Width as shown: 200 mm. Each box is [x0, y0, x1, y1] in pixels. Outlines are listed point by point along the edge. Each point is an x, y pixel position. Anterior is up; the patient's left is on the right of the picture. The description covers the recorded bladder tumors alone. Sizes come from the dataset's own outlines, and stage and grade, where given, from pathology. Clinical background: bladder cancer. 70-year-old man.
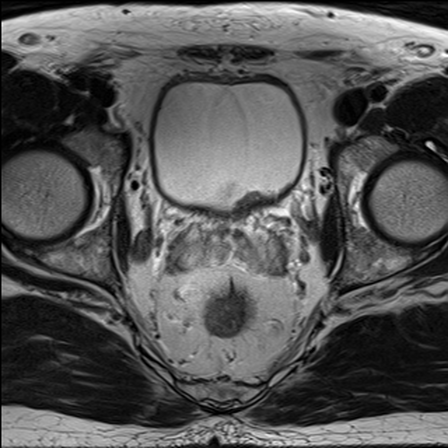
MRI of the bladder, axial T2 slice, full field of view.
[{"name": "tumor", "at": "outline 289,182 293,182 293,185 273,202 262,202 241,212 231,212 233,203 244,193 249,191 259,191 263,192 262,193 266,196 270,193 268,192 268,189 277,193 280,188"}]
There is a tumor, 31 x 10 mm on this image.
Pathology recorded a high-grade, non-muscle-invasive tumor (pTa).